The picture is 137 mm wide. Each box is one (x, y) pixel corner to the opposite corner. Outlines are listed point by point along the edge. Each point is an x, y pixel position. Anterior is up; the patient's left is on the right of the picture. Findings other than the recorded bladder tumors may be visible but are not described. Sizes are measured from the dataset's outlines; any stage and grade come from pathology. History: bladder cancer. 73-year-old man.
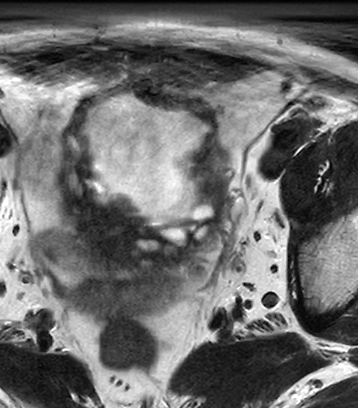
Bladder MRI, axial T2 slice, magnified view.
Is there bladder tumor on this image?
A bladder mass is seen; it measures 15 x 10 mm on this slice. This slice lies above its largest section.
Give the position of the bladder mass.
Box (102, 191) to (139, 215).